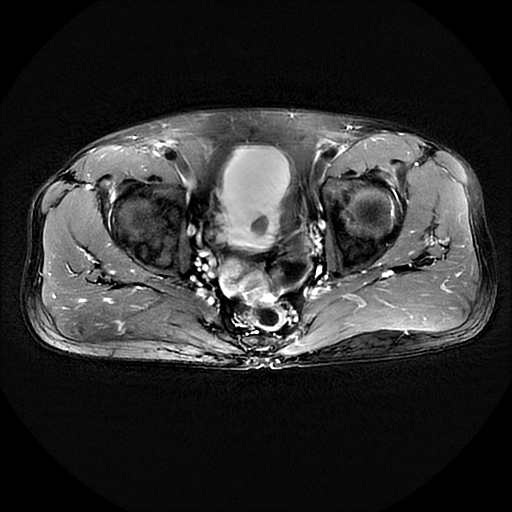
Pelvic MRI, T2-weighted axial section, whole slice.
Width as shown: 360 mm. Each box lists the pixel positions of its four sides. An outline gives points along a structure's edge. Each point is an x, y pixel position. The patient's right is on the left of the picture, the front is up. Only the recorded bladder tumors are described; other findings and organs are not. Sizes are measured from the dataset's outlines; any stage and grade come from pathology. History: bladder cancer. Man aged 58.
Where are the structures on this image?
The bladder tumor lies at box left=249, top=215, right=268, bottom=236.
A bladder tumor is seen; it measures 1.7 x 1.4 cm on this slice.
Pathology recorded a high-grade, muscle-invasive tumor (pT2).